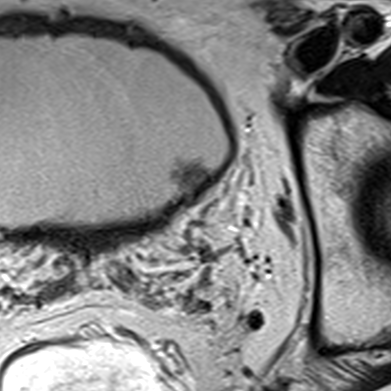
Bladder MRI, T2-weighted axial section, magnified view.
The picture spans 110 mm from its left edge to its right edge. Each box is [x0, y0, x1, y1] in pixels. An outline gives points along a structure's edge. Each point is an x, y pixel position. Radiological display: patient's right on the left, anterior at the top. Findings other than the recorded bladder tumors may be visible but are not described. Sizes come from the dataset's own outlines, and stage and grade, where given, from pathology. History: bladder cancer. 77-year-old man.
There is a tumor on the patient's left, 13 x 12 mm on this image.
On this image:
- Tumor: box [167, 156, 211, 193]
Pathology result: pTa, non-invasive papillary carcinoma; low grade.